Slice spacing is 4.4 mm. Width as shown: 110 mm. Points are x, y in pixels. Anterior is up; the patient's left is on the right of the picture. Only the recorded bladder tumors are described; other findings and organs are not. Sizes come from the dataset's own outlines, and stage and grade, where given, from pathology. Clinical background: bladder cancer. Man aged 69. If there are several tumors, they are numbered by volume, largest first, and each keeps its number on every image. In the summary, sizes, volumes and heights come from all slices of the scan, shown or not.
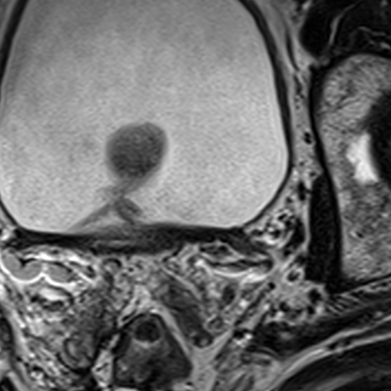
MRI of the bladder: 3 axial T2 slices, inferior to superior.
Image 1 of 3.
The slice passes just below the recorded tumor.
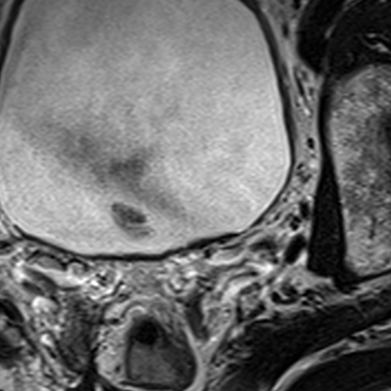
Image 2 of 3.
A bladder tumor measures 13 x 8 mm in this plane. Position: bladder tumor (125, 214).
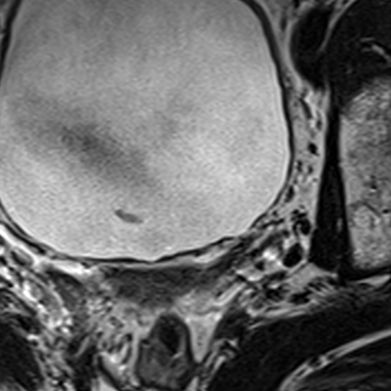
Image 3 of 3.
There is a bladder tumor, 7 x 3 mm on this image. This slice lies above its largest section. Position: bladder tumor (125, 217).
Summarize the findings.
A single bladder tumor is recorded. The tumor: 13 x 8 mm; largest cross-section at or near image 2. Pathology result: pTa, non-invasive papillary carcinoma; low grade.